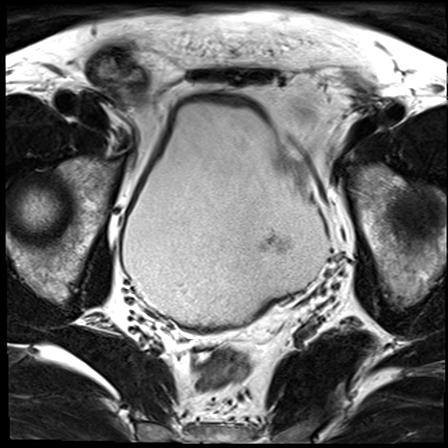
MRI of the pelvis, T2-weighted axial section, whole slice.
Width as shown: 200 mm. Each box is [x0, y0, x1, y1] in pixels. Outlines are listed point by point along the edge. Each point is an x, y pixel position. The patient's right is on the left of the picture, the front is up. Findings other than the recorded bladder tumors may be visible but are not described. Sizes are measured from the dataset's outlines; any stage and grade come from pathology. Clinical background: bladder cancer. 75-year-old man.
The tumor lies at box [259, 228, 296, 255].
A tumor to the patient's left of the midline measures 17 x 13 mm in this plane. This slice lies above its largest section.